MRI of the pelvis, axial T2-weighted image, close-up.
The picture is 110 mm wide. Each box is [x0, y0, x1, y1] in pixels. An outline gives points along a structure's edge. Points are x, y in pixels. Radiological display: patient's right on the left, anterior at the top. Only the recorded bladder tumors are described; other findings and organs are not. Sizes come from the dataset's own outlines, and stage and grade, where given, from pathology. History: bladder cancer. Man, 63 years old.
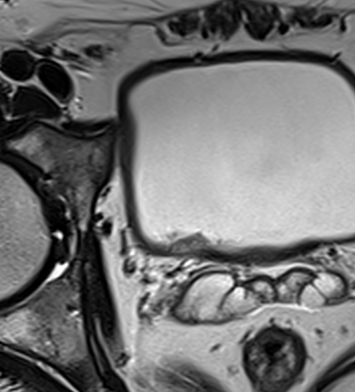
A bladder tumor on the patient's right measures 1.4 x 0.8 cm in this plane. It is larger on other slices.
Structures:
- Bladder tumor: box [166, 231, 209, 252]